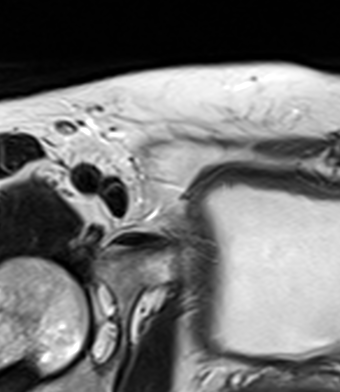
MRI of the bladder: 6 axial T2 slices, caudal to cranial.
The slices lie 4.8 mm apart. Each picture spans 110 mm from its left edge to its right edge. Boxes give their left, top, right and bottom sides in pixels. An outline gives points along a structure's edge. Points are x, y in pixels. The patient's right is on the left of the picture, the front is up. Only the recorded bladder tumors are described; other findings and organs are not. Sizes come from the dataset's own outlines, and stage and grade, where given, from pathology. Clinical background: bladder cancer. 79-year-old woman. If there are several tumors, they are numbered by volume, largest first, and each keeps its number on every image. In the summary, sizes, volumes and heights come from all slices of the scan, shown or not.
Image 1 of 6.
This image lies below the recorded tumor.
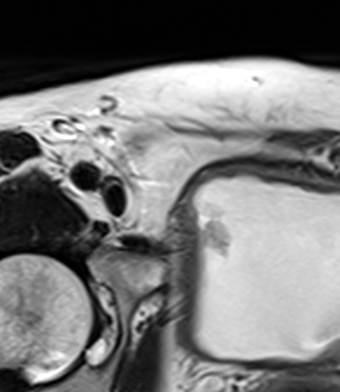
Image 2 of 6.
There is a bladder tumor on the patient's right, 13 x 11 mm on this image. It is larger on other slices. Position: bladder tumor box left=200, top=221, right=234, bottom=257.
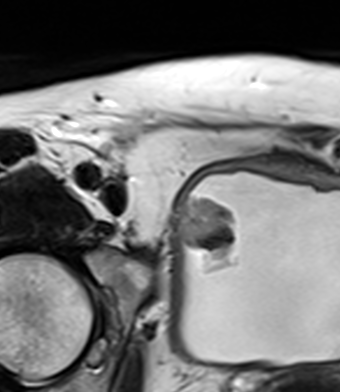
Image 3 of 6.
A bladder tumor on the patient's right measures 28 x 20 mm in this plane. Position: bladder tumor box left=172, top=197, right=236, bottom=271.
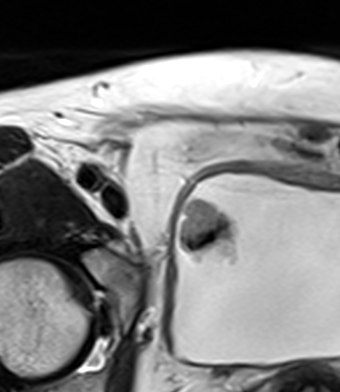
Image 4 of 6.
A bladder tumor on the patient's right measures 22 x 19 mm in this plane. Position: bladder tumor box left=179, top=197, right=241, bottom=259.
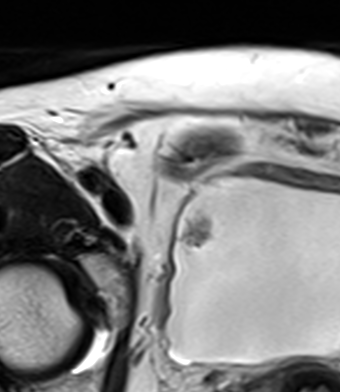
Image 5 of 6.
A bladder tumor is seen on the patient's right; it measures 13 x 10 mm on this slice. Its largest section is on another slice. Position: bladder tumor box left=177, top=216, right=213, bottom=248.
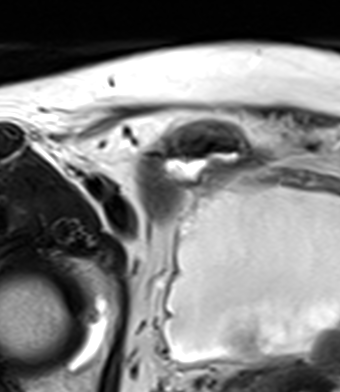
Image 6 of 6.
This image lies above the recorded tumor.
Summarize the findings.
A single bladder tumor is recorded. The tumor: 28 x 20 x 19 mm on the patient's right, about 4 mL; largest cross-section at or near image 3. On pathology this was non-muscle-invasive (T1, invading subepithelial connective tissue) and high grade.